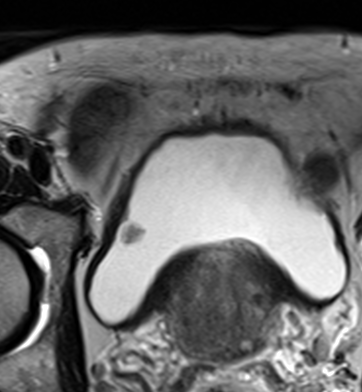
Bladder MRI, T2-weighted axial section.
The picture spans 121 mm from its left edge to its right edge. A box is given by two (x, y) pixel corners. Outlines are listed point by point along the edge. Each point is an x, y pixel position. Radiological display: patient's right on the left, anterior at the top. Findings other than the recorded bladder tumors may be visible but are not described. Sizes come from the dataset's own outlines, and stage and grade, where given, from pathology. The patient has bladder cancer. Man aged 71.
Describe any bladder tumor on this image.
A tumor is seen on the patient's right; it measures 1.4 x 0.9 cm on this slice.
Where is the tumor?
Outline (128, 205) (130, 210) (128, 220) (136, 222) (146, 232) (140, 242) (134, 244) (124, 244) (120, 240) (122, 228) (130, 222) (122, 220) (128, 210).
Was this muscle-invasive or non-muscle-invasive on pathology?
Pathology: non-muscle-invasive bladder cancer, pTa, low grade.